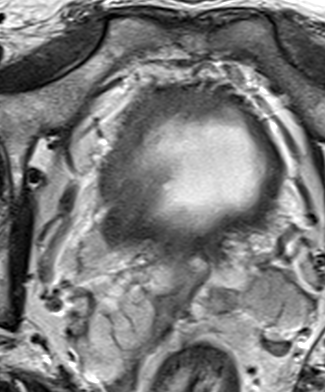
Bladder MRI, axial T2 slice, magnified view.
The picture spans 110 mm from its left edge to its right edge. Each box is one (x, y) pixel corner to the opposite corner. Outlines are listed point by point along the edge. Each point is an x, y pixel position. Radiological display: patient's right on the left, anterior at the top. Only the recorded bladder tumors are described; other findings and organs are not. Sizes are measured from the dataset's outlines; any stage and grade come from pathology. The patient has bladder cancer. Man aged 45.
[{"name": "tumor", "at": "box (118, 161) to (176, 202)"}]
A tumor measures 22 x 13 mm in this plane.
Pathology recorded a low-grade, non-muscle-invasive tumor (pT1).